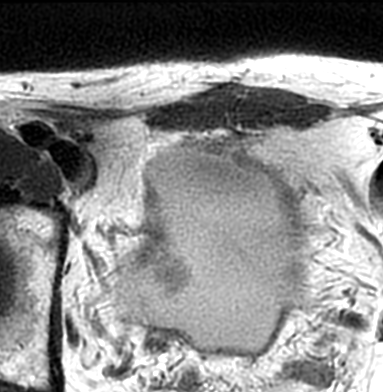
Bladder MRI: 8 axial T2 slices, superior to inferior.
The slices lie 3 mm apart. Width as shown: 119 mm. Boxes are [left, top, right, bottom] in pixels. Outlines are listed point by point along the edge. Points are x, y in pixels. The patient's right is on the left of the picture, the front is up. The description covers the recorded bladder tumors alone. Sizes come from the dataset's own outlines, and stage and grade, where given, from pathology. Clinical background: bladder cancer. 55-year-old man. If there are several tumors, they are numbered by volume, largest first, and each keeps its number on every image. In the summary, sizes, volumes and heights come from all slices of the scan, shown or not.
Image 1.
The slice passes just above the recorded tumor.
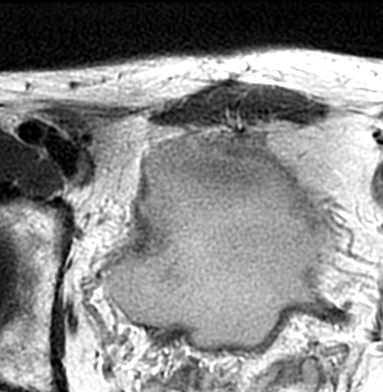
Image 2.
A bladder tumor is seen to the patient's right of the midline; it measures 20 x 19 mm on this slice. Its largest section is on another slice. Position: bladder tumor box [115, 202, 169, 257].
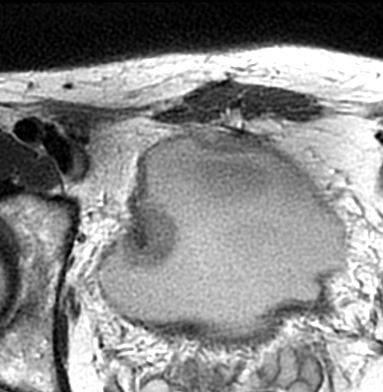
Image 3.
There is a bladder tumor to the patient's right of the midline, 23 x 19 mm on this image. Position: bladder tumor box [122, 193, 176, 265].
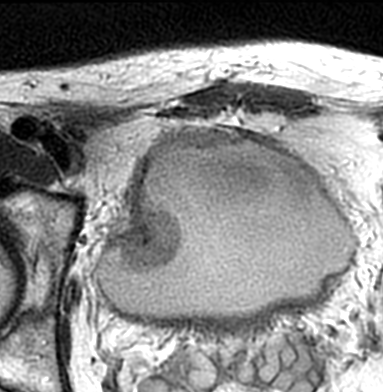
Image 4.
A bladder tumor is seen to the patient's right of the midline; it measures 28 x 26 mm on this slice. Position: bladder tumor box [102, 186, 180, 274].
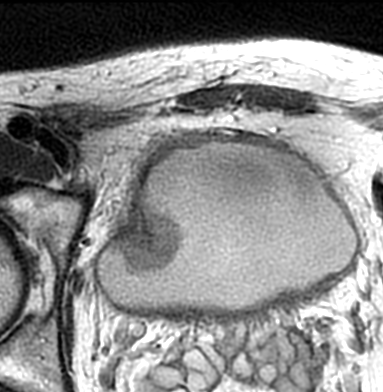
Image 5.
A bladder tumor to the patient's right of the midline measures 26 x 22 mm in this plane. Position: bladder tumor box [110, 191, 180, 274].
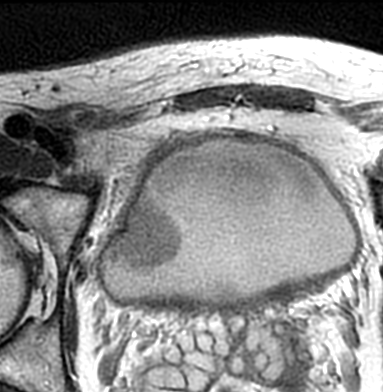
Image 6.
A bladder tumor is seen on the patient's right; it measures 28 x 24 mm on this slice. Position: bladder tumor box [103, 184, 178, 272].
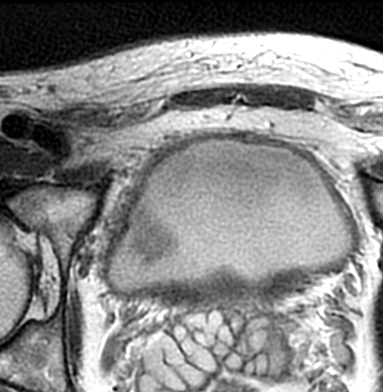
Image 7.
A bladder tumor is seen on the patient's right; it measures 21 x 16 mm on this slice. Position: bladder tumor box [128, 203, 180, 266].
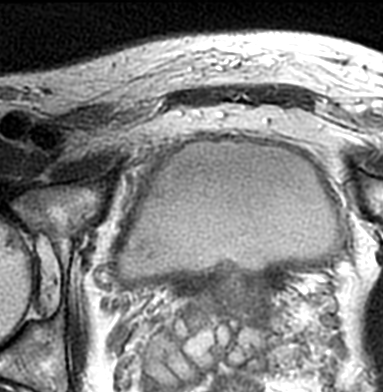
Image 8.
This image lies below the recorded tumor.
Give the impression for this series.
There is one recorded bladder tumor. The tumor: 28 x 24 x 18 mm to the patient's right of the midline, about 5 mL; largest cross-section at or near image 6. Pathology: non-muscle-invasive bladder cancer, pTa, high grade.